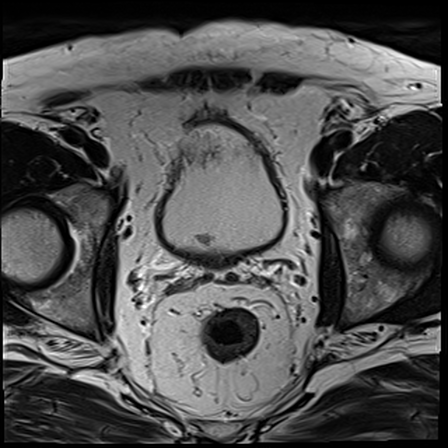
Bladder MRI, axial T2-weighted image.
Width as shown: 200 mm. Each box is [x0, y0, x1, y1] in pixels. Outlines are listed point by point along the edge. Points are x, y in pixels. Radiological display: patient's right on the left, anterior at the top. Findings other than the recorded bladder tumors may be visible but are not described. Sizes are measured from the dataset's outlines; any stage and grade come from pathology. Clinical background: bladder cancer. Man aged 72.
A mass measures 1.0 x 0.7 cm in this plane. Its largest section is on another slice.
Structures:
- Mass: box [195, 231, 216, 245]